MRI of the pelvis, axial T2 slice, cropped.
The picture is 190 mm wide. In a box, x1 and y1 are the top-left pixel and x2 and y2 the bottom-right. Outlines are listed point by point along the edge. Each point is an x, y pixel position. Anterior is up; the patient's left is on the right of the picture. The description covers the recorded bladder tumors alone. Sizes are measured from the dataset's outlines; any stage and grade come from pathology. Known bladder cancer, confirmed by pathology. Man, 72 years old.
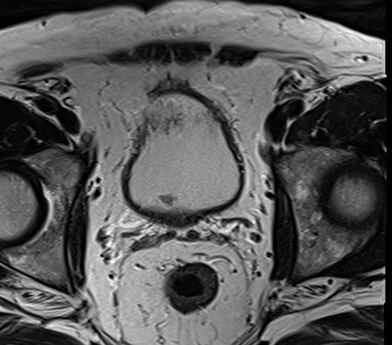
Findings: There is a bladder mass, 1.0 x 0.7 cm on this image. This slice lies below its largest section.
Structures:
- Bladder mass: box x1=159 y1=192 x2=178 y2=205